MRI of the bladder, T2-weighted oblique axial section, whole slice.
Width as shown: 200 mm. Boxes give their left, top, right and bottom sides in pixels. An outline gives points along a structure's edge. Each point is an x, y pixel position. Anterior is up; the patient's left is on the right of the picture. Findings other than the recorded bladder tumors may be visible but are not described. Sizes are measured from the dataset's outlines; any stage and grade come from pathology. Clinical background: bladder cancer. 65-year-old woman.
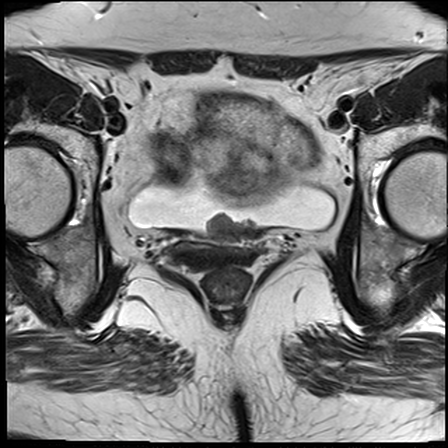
Findings: A bladder mass measures 23 x 10 mm in this plane.
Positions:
- Bladder mass: box left=204, top=211, right=254, bottom=233
Recorded pathology: non-muscle-invasive, T1.